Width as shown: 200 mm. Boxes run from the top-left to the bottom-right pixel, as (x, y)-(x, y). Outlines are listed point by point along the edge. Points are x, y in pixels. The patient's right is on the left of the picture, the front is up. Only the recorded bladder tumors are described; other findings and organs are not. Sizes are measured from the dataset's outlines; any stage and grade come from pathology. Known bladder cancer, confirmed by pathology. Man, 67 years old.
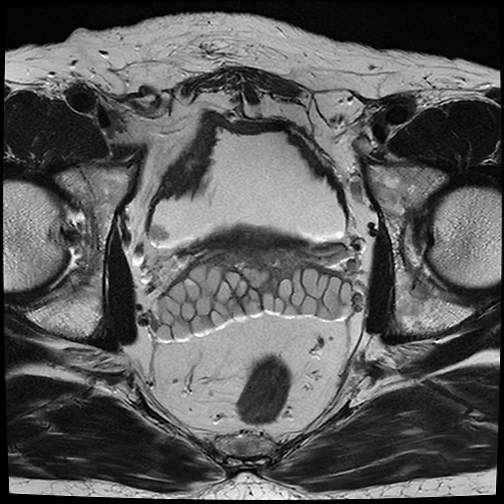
Pelvic MRI, axial T2 slice, full field of view.
Bladder mass: box (149, 224)-(169, 241).
A bladder mass is seen on the patient's right; it measures 9 x 8 mm on this slice.
Pathology: non-muscle-invasive bladder cancer, pTa, low grade.